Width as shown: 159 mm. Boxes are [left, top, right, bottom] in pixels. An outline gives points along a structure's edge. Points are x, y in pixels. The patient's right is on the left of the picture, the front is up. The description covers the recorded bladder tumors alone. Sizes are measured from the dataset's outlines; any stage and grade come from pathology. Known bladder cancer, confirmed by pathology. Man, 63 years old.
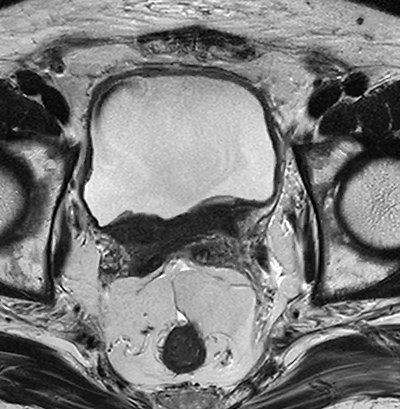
Bladder MRI, axial T2 slice.
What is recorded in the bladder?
A bladder mass is seen; it measures 70 x 15 mm on this slice. It is larger on other slices.
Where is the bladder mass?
Outline 213,197 250,197 275,203 250,215 235,228 161,242 123,242 102,230 122,210 168,216 193,202.